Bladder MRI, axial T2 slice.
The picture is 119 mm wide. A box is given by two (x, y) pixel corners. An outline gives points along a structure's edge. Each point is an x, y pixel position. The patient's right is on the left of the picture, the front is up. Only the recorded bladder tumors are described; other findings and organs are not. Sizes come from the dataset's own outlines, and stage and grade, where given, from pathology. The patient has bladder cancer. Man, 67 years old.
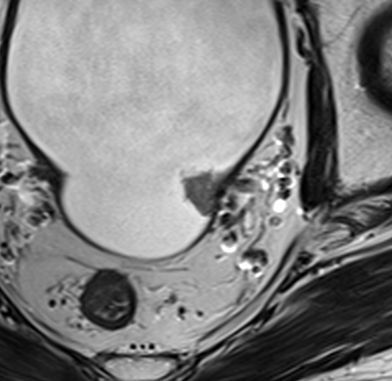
The mass is seen at box (182, 167)-(224, 216).
A mass to the patient's left of the midline measures 15 x 13 mm in this plane.
Pathology result: pTa, non-invasive papillary carcinoma; low grade.